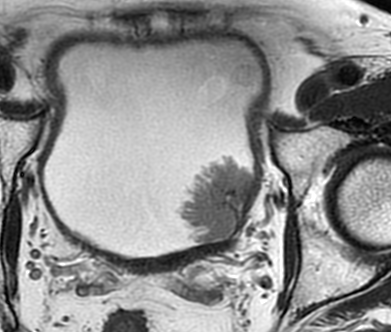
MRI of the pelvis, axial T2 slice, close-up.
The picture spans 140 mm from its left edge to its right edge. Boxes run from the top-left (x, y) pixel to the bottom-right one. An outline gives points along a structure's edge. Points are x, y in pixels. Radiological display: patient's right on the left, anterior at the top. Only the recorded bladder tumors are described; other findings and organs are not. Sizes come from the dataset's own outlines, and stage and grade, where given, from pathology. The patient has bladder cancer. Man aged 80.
Positions:
- Mass: outline 220,153 231,154 256,181 235,212 236,229 223,239 195,241 178,223 176,207 187,176
There is a mass to the patient's left of the midline, 34 x 24 mm on this image.
Pathology result: pTa, non-invasive papillary carcinoma; low grade.